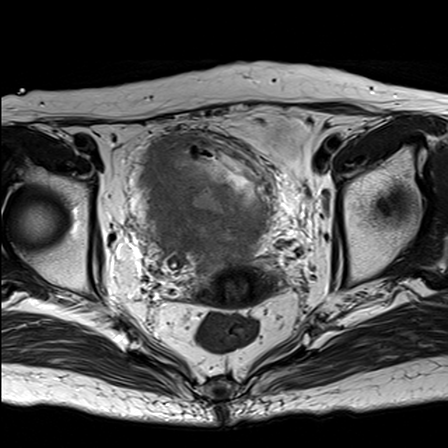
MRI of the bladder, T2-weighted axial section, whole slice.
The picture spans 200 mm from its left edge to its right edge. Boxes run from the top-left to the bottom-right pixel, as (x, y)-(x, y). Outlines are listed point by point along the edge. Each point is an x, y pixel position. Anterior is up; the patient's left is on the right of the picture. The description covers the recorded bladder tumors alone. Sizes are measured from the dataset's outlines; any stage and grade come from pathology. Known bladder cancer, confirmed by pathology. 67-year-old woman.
Findings: A tumor measures 7.2 x 5.8 cm in this plane.
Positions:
- Tumor: box (136, 130)-(266, 273)
Recorded pathology: muscle-invasive, T4.